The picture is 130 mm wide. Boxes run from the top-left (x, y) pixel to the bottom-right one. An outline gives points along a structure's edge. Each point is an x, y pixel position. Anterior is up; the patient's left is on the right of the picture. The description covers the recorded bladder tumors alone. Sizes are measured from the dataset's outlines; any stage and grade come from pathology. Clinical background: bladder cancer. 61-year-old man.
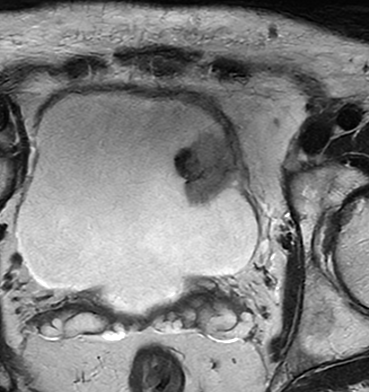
MRI of the bladder, axial T2 slice, magnified view.
A bladder tumor to the patient's left of the midline measures 27 x 22 mm in this plane.
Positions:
- Bladder tumor: box (175, 130) to (236, 203)
Pathology result: pT3, invading perivesical tissue; high grade.